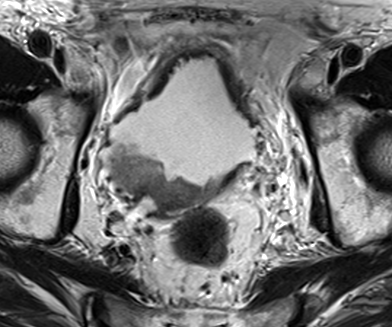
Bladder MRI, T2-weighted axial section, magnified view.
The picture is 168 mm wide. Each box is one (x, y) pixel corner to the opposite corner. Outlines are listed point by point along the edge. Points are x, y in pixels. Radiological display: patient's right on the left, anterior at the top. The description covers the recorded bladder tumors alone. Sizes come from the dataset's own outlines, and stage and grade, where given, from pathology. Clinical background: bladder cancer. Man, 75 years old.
Findings: A tumor mainly on the patient's right measures 5.1 x 2.7 cm in this plane. It is larger on other slices.
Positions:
- Tumor: outline 130,142 134,142 137,150 149,159 162,162 162,174 166,179 181,177 201,187 213,177 216,187 193,204 160,209 146,187 130,191 114,185 108,171 101,166 112,147